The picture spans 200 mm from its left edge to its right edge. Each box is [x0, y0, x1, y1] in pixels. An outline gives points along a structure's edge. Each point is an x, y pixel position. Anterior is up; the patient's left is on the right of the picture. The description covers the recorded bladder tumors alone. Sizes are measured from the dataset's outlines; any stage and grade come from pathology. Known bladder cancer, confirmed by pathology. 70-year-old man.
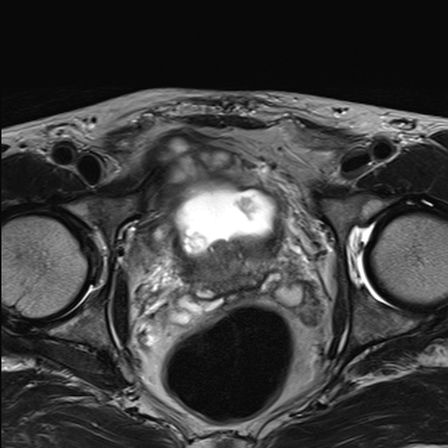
Pelvic MRI, T2-weighted axial section.
Two tumor areas are recorded; sizes are in this plane. Area 1: 16 x 11 mm, largest section on another slice. Area 2: 13 x 12 mm.
On this image:
- Tumor area 1: outline 179,223 205,233 209,240 206,244 195,251 188,249 184,245 179,234
- Tumor area 2: box [234, 195, 261, 220]